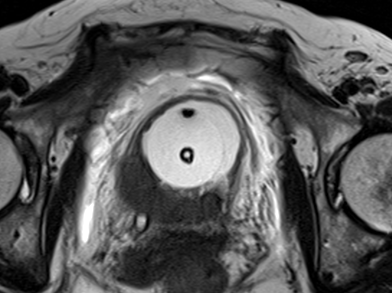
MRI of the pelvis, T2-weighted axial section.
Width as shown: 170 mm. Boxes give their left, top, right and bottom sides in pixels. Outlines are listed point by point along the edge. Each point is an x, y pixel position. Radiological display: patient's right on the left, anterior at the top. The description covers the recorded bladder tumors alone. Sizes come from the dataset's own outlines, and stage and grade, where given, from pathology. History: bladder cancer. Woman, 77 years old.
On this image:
- Mass: outline (138, 140) (150, 169) (173, 186) (203, 186) (228, 176) (226, 210) (209, 225) (195, 228) (157, 223) (144, 213) (133, 213) (113, 186) (110, 160) (133, 150)
A mass is seen; it measures 5.6 x 3.2 cm on this slice.
Pathology recorded a high-grade, muscle-invasive tumor (pT4).